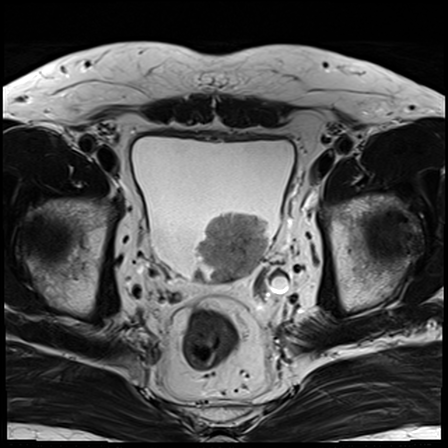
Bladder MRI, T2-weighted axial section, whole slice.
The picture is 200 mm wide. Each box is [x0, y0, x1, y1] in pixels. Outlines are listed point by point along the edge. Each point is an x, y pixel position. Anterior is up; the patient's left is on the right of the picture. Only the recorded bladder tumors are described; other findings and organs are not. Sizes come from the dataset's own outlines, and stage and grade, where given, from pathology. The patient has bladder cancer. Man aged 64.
There are two recorded tumor areas on this image, sized in this plane. Area 1: 3.7 x 3.1 cm. Area 2: 8 x 7 mm.
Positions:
- Tumor area 1: outline 230,210 247,210 268,220 268,228 263,231 268,245 255,261 251,273 233,282 217,282 210,276 213,268 199,265 202,258 195,256 193,249 205,237 209,223 217,214
- Tumor area 2: box [192, 267, 208, 283]
Recorded pathology: non-muscle-invasive, Ta.